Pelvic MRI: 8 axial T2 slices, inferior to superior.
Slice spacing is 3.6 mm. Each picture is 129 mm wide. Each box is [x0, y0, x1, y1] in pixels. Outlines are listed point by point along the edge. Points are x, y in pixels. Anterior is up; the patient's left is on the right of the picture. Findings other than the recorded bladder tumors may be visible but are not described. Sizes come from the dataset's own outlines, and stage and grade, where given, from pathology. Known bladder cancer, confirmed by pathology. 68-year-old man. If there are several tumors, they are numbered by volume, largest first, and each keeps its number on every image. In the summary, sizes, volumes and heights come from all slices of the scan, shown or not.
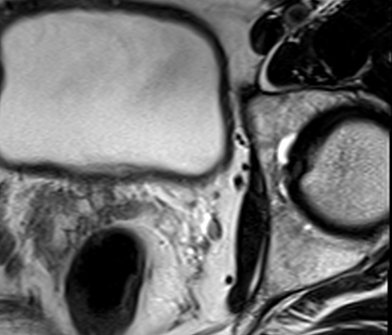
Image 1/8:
This image lies below the recorded tumors.
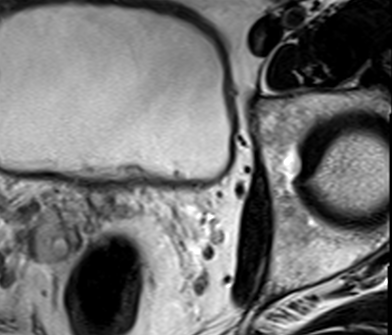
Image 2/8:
Tumor 1 at box [112, 162, 142, 174]: 10 x 4 mm, largest section on another slice.
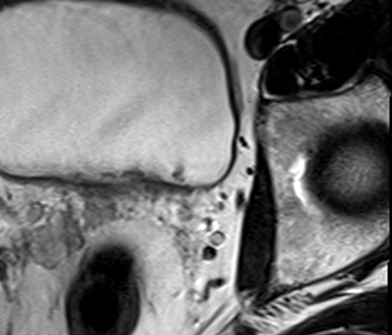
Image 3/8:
Tumor 1 at box [122, 160, 142, 176]: 7 x 6 mm, larger on other slices.
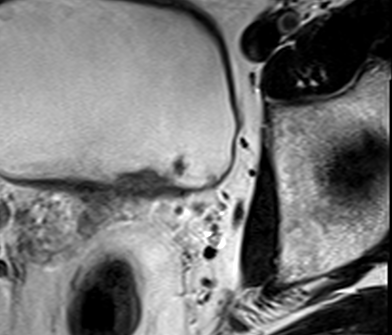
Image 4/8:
There are two recorded tumor areas on this image, sized in this plane. Tumor 1 (larger area) at box [110, 165, 176, 187]: 22 x 8 mm. Tumor 1 (smaller area) at box [175, 154, 183, 176]: 8 x 4 mm to the patient's left of the midline.
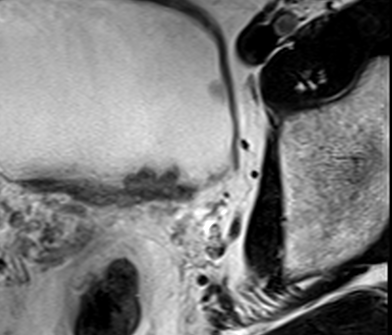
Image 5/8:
There are two recorded tumor areas on this image, sized in this plane. Tumor 1 at box [118, 163, 181, 189]: 23 x 10 mm on the patient's left. Tumor 2 at box [205, 76, 227, 104]: 10 x 8 mm on the patient's left.
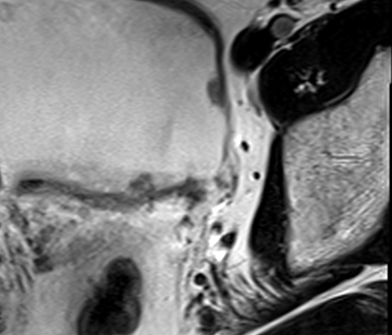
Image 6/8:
There are two recorded tumor areas on this image, sized in this plane. Tumor 1 at box [124, 167, 170, 191]: 16 x 8 mm. Tumor 2 at box [205, 76, 223, 107]: 11 x 6 mm to the patient's left of the midline.
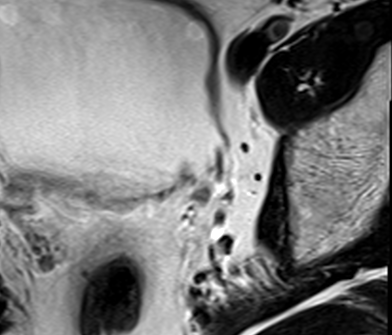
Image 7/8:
Tumor 2 at box [201, 68, 212, 111]: 14 x 4 mm to the patient's left of the midline.
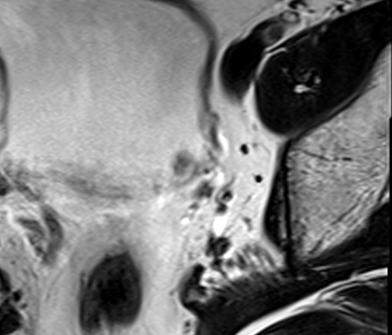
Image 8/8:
The slice passes just above the recorded tumors.
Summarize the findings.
There are two recorded bladder tumors. Tumor 1: 23 x 10 x 18 mm on the patient's left; largest cross-section at or near image 5. Tumor 2: 10 x 8 mm to the patient's left of the midline; largest cross-section at or near image 5. Pathology, the same for each: non-muscle-invasive, pT1, high grade.